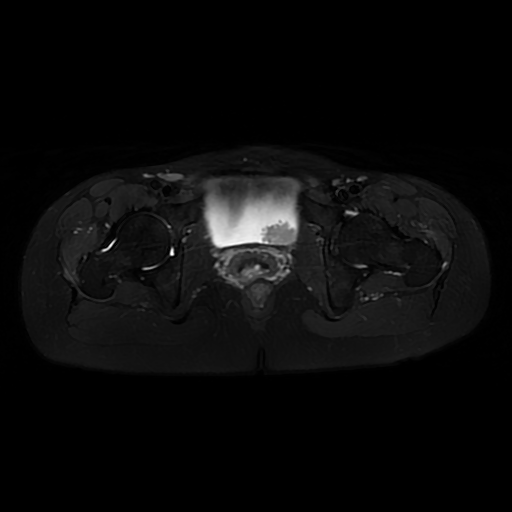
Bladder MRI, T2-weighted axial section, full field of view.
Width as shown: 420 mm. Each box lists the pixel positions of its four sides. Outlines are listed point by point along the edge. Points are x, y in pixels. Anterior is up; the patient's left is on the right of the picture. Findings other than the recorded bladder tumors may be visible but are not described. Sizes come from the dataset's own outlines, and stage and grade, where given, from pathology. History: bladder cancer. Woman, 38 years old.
Findings: There is a bladder tumor on the patient's left, 2.9 x 2.2 cm on this image.
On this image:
- Bladder tumor: box left=262, top=220, right=295, bottom=245
Recorded pathology: non-muscle-invasive, Ta.